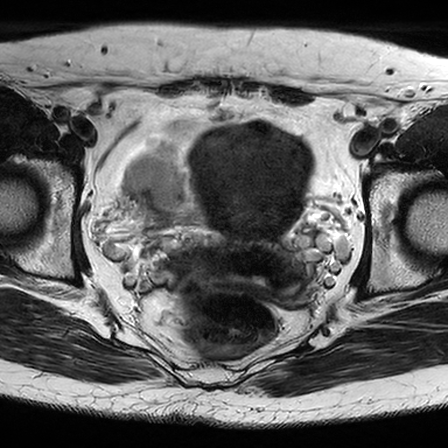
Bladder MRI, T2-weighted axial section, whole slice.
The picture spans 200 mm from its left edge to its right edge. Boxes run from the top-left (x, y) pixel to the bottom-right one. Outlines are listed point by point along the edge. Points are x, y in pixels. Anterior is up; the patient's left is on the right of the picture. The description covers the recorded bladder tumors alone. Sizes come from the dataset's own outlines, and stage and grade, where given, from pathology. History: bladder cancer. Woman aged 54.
A tumor on the patient's right measures 3.3 x 2.8 cm in this plane.
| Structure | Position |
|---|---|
| tumor | box (123, 140) to (183, 211) |
On pathology this was muscle-invasive (T2, invading muscle) and high grade.